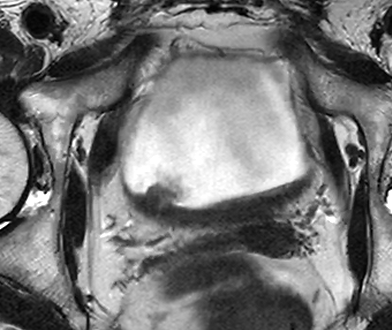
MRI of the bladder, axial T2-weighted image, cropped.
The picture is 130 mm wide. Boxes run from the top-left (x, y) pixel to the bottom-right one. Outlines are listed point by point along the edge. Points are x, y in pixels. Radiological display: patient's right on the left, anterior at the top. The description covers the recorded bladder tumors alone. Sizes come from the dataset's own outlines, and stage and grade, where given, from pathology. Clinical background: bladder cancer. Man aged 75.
A bladder tumor is seen; it measures 14 x 8 mm on this slice. This slice lies below its largest section.
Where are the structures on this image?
The bladder tumor is seen at box (143, 183) to (183, 204).